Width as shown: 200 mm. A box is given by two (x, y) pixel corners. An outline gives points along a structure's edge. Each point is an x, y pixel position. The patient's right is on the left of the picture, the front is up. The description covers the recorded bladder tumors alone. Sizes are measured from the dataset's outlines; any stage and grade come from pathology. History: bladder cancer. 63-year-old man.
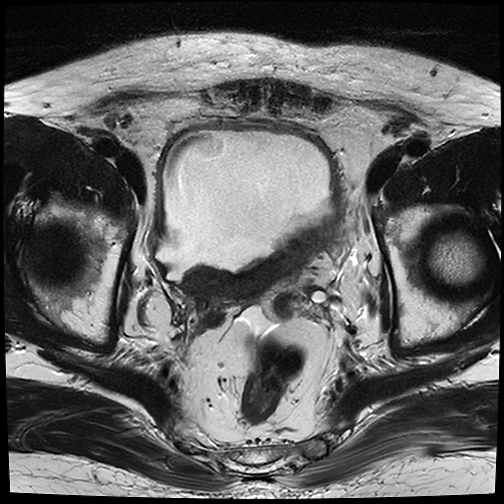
Pelvic MRI, T2-weighted axial section.
A mass measures 7.6 x 3.1 cm in this plane. This slice lies below its largest section.
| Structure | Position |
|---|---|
| mass | outline (333, 179) (342, 194) (343, 212) (317, 270) (244, 301) (199, 300) (183, 292) (181, 277) (200, 262) (237, 269) (264, 256) (284, 235) (317, 215) |